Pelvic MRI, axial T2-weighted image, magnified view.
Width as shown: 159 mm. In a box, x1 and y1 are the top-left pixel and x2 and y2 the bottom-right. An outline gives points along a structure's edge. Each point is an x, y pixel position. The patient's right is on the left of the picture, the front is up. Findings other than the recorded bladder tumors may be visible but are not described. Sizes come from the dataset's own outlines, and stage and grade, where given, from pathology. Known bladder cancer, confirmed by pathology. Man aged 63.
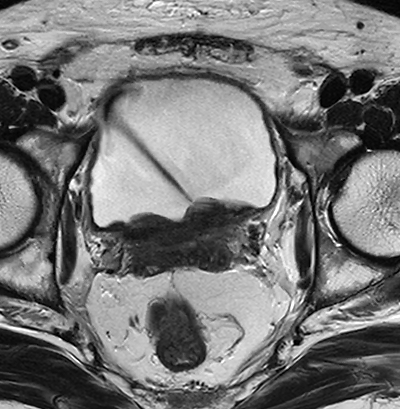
A bladder mass measures 62 x 17 mm in this plane. It is larger on other slices.
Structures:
- Bladder mass: outline 215,198 234,198 252,203 256,213 222,234 173,245 121,245 107,239 103,233 104,226 113,221 146,212 154,212 152,215 158,218 177,218 188,210 195,199